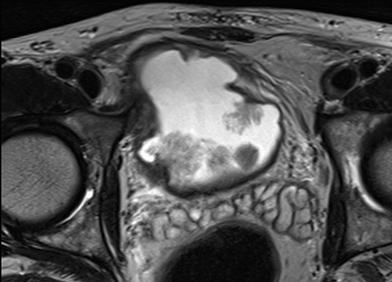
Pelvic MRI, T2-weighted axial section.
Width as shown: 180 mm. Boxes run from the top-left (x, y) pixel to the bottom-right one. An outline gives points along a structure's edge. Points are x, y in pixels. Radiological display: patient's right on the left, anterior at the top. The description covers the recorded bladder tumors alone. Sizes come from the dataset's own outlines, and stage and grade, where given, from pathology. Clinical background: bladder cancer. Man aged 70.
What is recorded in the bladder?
Two tumor areas are recorded; sizes are in this plane. Area 1: 43 x 27 mm, larger on other slices. Area 2: 21 x 18 mm.
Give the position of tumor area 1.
Box (143, 129) to (234, 186).
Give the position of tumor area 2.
Box (219, 98) to (262, 135).